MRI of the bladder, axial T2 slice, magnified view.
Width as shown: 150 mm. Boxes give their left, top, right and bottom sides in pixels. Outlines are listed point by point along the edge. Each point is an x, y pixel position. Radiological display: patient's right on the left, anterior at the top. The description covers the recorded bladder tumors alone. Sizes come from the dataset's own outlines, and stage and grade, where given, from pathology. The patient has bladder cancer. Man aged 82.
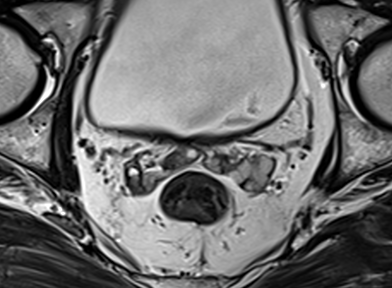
Findings: There is a bladder tumor, 19 x 10 mm on this image. Its largest section is on another slice.
Structures:
- Bladder tumor: outline (252, 91) (257, 93) (257, 103) (261, 107) (261, 113) (249, 124) (239, 125) (220, 124) (225, 115) (244, 110) (247, 105) (247, 96)